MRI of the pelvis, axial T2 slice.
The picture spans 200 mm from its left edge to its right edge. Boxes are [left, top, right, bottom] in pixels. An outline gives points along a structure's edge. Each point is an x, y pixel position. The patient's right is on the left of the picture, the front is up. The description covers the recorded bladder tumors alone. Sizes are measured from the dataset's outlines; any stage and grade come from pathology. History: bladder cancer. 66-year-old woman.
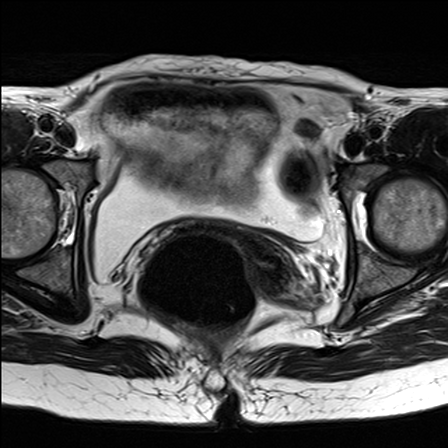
There are two recorded tumor areas on this image, sized in this plane. Area 1: 9 x 6 mm to the patient's left of the midline, largest section on another slice. Area 2: 5 x 3 mm to the patient's left of the midline.
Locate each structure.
Tumor area 1 is seen at box [259, 213, 278, 224].
Tumor area 2 occupies box [287, 230, 296, 236].